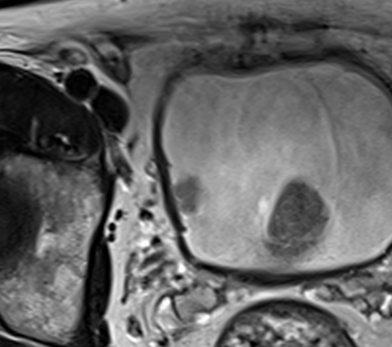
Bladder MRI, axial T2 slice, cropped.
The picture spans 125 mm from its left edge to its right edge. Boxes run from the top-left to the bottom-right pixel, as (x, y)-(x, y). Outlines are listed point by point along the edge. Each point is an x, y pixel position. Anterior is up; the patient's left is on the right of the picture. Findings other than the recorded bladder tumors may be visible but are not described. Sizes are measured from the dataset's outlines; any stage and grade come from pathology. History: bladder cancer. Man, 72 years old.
There is a mass on the patient's right, 1.3 x 1.2 cm on this image. Its largest section is on another slice.
The mass is seen at box (170, 176)-(202, 212).